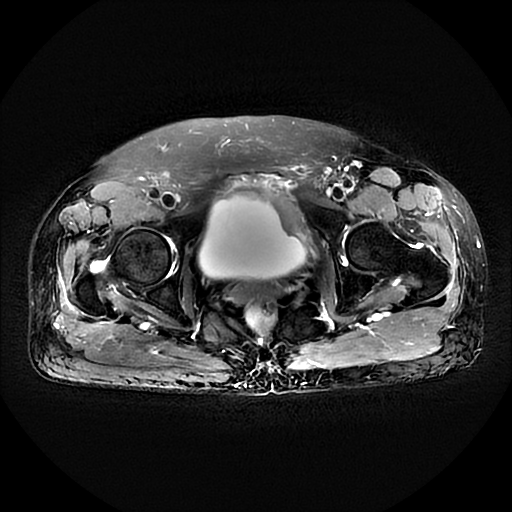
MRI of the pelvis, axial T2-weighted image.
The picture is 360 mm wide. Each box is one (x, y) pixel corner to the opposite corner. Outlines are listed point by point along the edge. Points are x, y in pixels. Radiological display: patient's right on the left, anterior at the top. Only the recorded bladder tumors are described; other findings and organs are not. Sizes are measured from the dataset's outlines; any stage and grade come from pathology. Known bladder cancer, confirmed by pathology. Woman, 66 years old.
[{"name": "bladder tumor", "at": "outline 262,189 268,189 285,197 293,205 294,210 303,217 302,230 292,230 287,235 280,226 274,209 264,199 254,201 238,194 253,193 255,195 261,195"}]
There is a bladder tumor mainly on the patient's left, 5.3 x 2.3 cm on this image.
Pathology recorded a high-grade, muscle-invasive tumor (pT2).